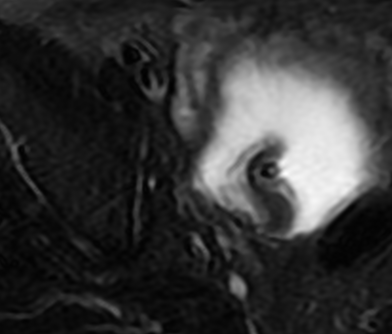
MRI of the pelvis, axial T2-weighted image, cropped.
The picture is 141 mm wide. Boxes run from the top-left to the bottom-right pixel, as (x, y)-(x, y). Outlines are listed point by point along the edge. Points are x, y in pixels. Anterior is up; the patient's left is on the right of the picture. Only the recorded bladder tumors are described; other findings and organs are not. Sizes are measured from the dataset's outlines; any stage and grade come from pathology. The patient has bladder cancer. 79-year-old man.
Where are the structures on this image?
Tumor area 1 is seen at box (237, 139)-(297, 236).
Tumor area 2 occupies outline (245, 150) (243, 160) (230, 169) (232, 164).
Two tumor areas are recorded; sizes are in this plane. Area 1: 36 x 20 mm. Area 2: 9 x 3 mm.
Recorded pathology: muscle-invasive, T2.